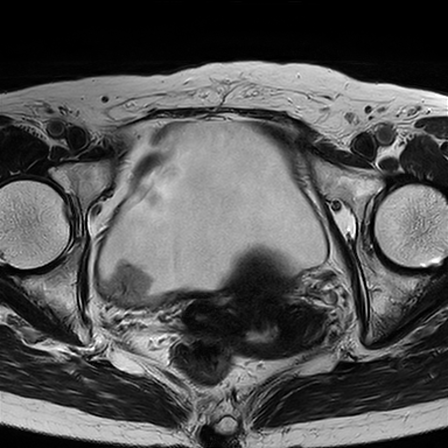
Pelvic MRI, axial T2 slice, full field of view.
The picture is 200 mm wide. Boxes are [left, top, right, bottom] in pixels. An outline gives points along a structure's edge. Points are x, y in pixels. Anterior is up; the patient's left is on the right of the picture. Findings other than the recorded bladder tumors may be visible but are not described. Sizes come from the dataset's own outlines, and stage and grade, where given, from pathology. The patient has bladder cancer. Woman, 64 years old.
The bladder mass occupies box [97, 259, 157, 302].
There is a bladder mass to the patient's right of the midline, 27 x 21 mm on this image.
Pathology: non-muscle-invasive bladder cancer, pT1, high grade.